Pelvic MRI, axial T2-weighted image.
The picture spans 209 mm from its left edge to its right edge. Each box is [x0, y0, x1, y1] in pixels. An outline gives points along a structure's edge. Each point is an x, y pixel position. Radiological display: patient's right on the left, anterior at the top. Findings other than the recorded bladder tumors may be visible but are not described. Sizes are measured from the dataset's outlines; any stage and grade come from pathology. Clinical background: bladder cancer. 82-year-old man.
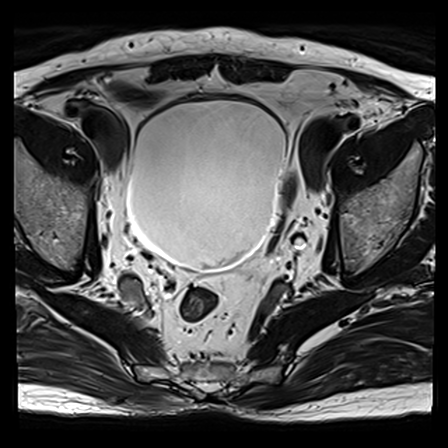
There is a bladder mass, 2.8 x 0.8 cm on this image. Its largest section is on another slice.
[{"name": "bladder mass", "at": "outline 249,244 252,244 252,248 238,261 226,268 213,272 200,269 202,268 200,262 214,265 216,259 217,261 224,259 227,263 238,251 247,249"}]